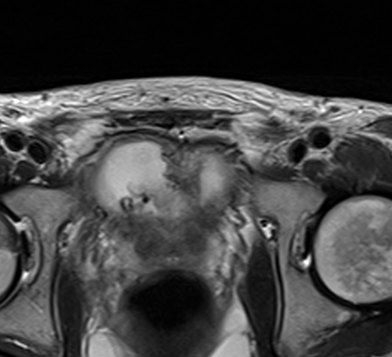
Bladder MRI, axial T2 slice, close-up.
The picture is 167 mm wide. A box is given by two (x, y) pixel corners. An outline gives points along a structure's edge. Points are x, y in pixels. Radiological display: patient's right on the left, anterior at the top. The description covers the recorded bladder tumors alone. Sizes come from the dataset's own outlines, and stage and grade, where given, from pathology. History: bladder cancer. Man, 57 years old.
A bladder tumor is seen; it measures 40 x 37 mm on this slice. This slice lies below its largest section.
The bladder tumor occupies outline (145, 138) (164, 140) (182, 148) (208, 147) (208, 152) (200, 166) (200, 196) (196, 205) (191, 205) (180, 212) (180, 215) (155, 214) (143, 192) (131, 191) (125, 185) (125, 180) (133, 180) (145, 189) (164, 187) (164, 159) (161, 147).